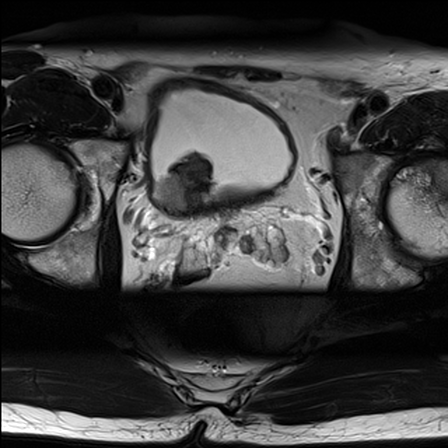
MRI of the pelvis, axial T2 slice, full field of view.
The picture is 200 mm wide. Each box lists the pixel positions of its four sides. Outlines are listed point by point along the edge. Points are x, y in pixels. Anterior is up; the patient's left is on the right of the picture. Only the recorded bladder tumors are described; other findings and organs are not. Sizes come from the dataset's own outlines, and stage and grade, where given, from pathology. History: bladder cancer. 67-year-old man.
There is a bladder tumor to the patient's right of the midline, 3.2 x 2.5 cm on this image.
The bladder tumor lies at outline (192, 150) (207, 154) (217, 184) (212, 188) (212, 198) (206, 203) (186, 205) (184, 210) (170, 209) (153, 198) (154, 182) (165, 175) (170, 161).
Recorded pathology: non-muscle-invasive, Ta.